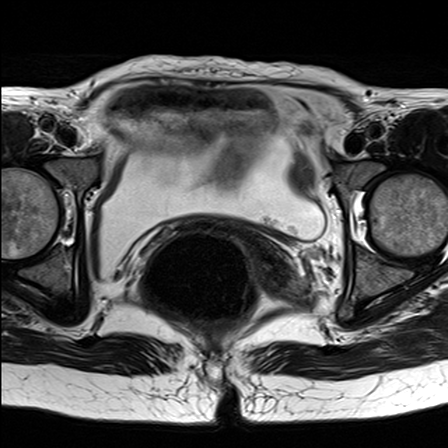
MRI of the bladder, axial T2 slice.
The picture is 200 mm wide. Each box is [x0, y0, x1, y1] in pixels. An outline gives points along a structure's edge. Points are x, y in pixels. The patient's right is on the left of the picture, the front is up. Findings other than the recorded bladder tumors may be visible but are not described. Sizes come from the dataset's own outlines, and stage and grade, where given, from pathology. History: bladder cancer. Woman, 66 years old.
A bladder tumor is seen to the patient's left of the midline; it measures 21 x 5 mm on this slice.
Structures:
- Bladder tumor: outline 261,216 269,216 294,224 300,233 293,234 261,223 258,219
Pathology: non-muscle-invasive bladder cancer, pTa, low grade.